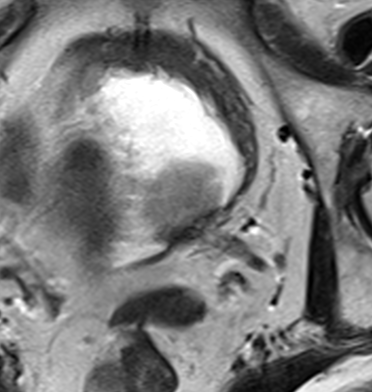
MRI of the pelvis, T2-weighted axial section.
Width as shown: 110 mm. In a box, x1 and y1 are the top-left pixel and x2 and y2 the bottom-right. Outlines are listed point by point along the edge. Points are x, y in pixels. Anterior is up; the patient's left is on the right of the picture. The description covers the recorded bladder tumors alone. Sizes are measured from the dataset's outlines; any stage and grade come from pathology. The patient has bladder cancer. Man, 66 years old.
The bladder mass lies at outline 166,159 200,162 223,176 221,208 183,227 176,238 151,236 143,215 149,179 159,162.
A bladder mass measures 2.9 x 2.3 cm in this plane.
Recorded pathology: non-muscle-invasive, Ta.